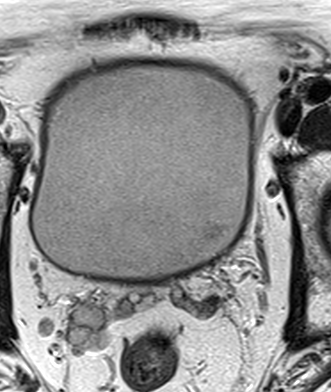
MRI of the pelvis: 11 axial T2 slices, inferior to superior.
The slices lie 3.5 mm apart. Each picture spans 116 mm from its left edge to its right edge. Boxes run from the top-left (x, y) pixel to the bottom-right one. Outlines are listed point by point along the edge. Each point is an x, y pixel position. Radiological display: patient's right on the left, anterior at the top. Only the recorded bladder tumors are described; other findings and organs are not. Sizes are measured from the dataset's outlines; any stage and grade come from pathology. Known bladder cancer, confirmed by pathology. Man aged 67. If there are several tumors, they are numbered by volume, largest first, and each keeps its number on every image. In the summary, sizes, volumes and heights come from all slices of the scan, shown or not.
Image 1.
This image lies below the recorded tumor.
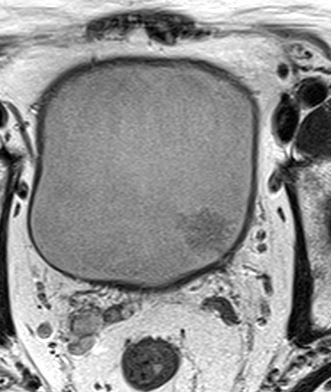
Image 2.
There is a mass on the patient's left, 23 x 18 mm on this image. It is larger on other slices. Position: mass box (174, 208) to (237, 257).
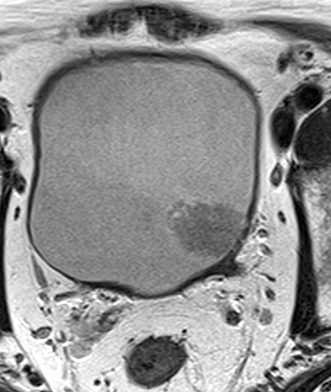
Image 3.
There is a mass to the patient's left of the midline, 27 x 20 mm on this image. Position: mass box (169, 199) to (241, 257).
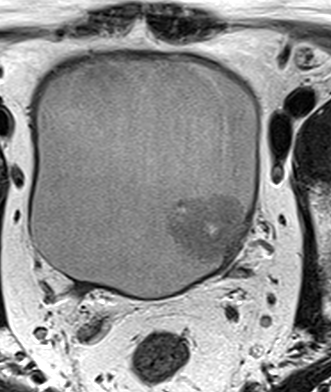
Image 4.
A mass is seen on the patient's left; it measures 31 x 28 mm on this slice. Position: mass box (162, 196) to (243, 269).
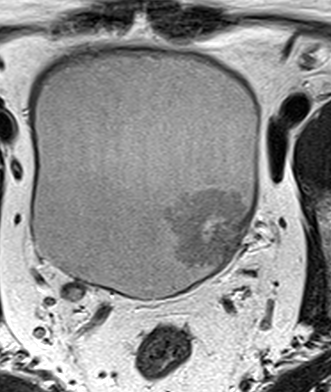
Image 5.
A mass is seen on the patient's left; it measures 32 x 28 mm on this slice. Position: mass box (162, 188) to (246, 264).
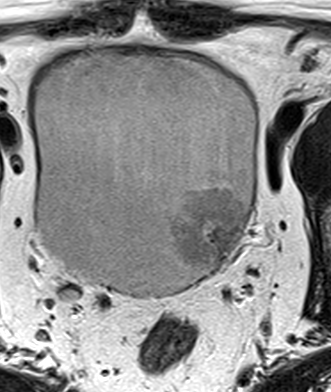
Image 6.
There is a mass on the patient's left, 30 x 27 mm on this image. Position: mass box (160, 188) to (244, 267).
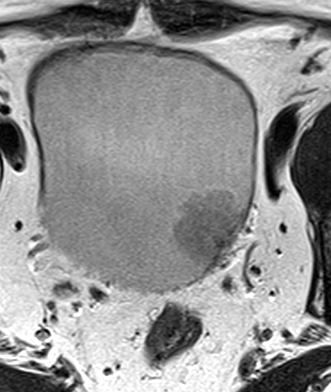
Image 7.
A mass to the patient's left of the midline measures 28 x 23 mm in this plane. Position: mass box (174, 190) to (243, 262).
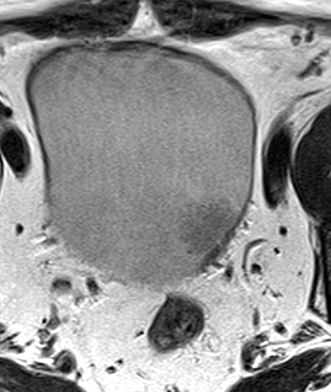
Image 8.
A mass is seen on the patient's left; it measures 24 x 19 mm on this slice. Position: mass box (176, 199) to (239, 253).
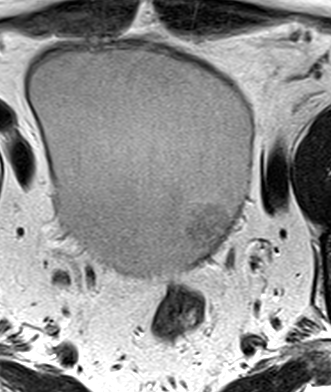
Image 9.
There is a mass on the patient's left, 18 x 12 mm on this image. It is larger on other slices. Position: mass box (187, 203) to (232, 248).
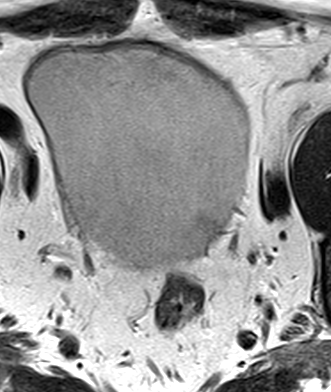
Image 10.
A mass to the patient's left of the midline measures 11 x 7 mm in this plane. Its largest section is on another slice. Position: mass box (194, 212) to (221, 234).
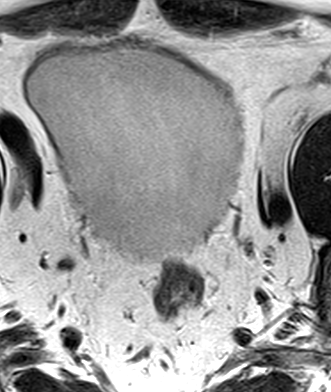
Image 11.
This image lies above the recorded tumor.
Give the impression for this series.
- There is one recorded bladder tumor.
- The tumor: 32 x 28 x 32 mm to the patient's left of the midline, about 12 mL; largest cross-section at or near image 5.
- Recorded pathology: non-muscle-invasive, Ta.